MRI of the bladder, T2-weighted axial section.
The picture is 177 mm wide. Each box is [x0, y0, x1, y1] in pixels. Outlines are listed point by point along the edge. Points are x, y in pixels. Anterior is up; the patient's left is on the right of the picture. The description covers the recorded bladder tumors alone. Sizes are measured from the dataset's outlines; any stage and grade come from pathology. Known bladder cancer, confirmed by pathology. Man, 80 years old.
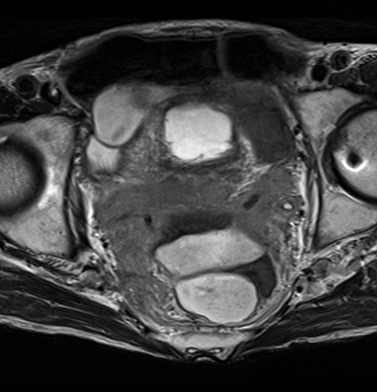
There is a bladder mass, 104 x 89 mm on this image.
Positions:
- Bladder mass: box [89, 119, 301, 310]
Pathology recorded a high-grade, muscle-invasive tumor (pT4).